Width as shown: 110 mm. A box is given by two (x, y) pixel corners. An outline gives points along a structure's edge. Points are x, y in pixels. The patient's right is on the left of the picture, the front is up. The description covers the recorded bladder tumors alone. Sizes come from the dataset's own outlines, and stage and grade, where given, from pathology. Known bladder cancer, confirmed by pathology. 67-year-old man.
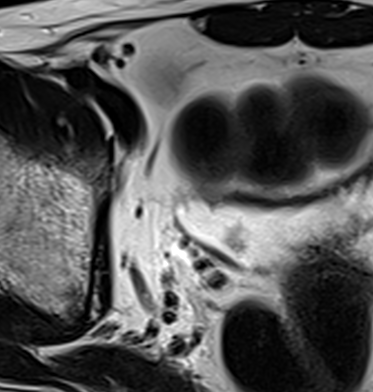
MRI of the pelvis, axial T2-weighted image.
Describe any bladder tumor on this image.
There is a bladder mass on the patient's right, 10 x 8 mm on this image. Its largest section is on another slice.
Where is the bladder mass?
Box (221, 218)-(244, 251).